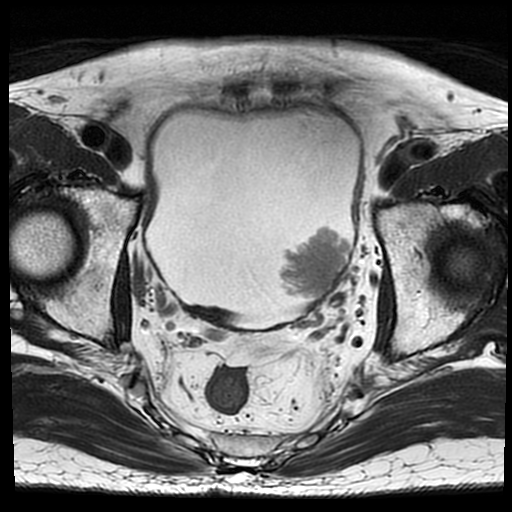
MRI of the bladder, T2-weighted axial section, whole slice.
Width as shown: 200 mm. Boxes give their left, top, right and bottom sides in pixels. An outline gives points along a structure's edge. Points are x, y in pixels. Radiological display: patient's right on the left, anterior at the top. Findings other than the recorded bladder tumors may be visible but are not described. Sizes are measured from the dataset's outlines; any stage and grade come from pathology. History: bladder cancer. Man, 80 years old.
A tumor to the patient's left of the midline measures 33 x 24 mm in this plane.
Structures:
- Tumor: outline (323, 226) (340, 232) (346, 240) (352, 242) (345, 254) (344, 268) (336, 274) (326, 292) (317, 297) (288, 295) (278, 273) (284, 249) (308, 238) (314, 229)
Recorded pathology: non-muscle-invasive, Ta.